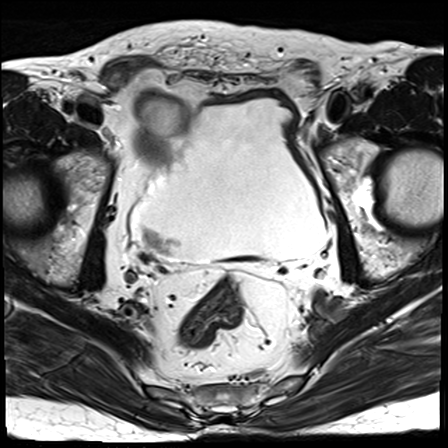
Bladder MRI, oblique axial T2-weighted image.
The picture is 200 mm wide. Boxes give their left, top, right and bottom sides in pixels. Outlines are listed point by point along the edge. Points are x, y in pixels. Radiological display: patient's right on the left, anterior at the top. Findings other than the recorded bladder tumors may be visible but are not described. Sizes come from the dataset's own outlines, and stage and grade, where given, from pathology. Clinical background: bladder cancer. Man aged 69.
[{"name": "mass", "at": "outline (139, 224) (143, 224) (153, 230) (163, 238) (171, 237) (178, 240) (181, 242) (179, 247) (175, 247) (174, 244) (170, 245) (170, 251) (174, 255) (172, 256) (160, 255) (150, 248) (144, 248) (139, 231)"}]
There is a mass on the patient's right, 21 x 13 mm on this image.
Pathology: non-muscle-invasive bladder cancer, pTa, low grade.